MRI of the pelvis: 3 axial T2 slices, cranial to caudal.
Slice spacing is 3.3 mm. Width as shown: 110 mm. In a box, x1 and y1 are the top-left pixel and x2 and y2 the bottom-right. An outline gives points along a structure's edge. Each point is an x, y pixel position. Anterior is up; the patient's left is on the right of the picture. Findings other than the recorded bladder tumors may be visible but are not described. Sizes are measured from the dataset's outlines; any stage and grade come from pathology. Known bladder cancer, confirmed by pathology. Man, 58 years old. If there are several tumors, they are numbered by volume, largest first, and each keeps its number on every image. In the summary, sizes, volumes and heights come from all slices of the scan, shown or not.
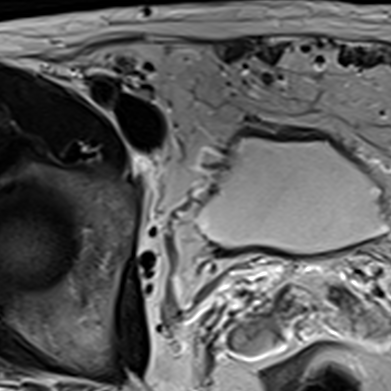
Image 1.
The slice passes just above the recorded tumor.
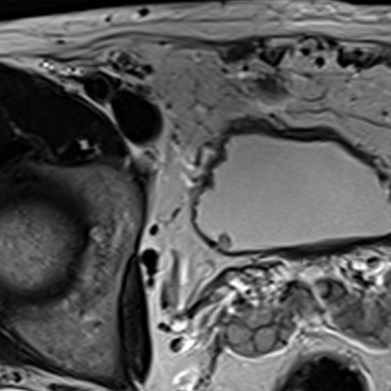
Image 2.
A tumor is seen on the patient's right; it measures 5 x 4 mm on this slice. Position: tumor box x1=218 y1=234 x2=231 y2=248.
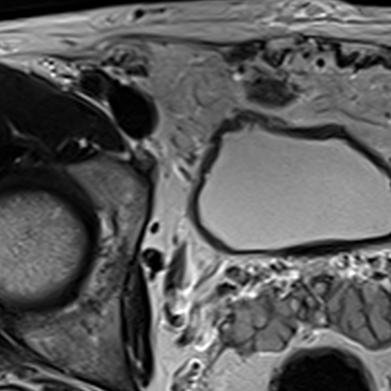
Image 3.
This image lies below the recorded tumor.
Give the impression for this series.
A single bladder tumor is recorded. The tumor: 5 x 4 mm to the patient's right of the midline; largest cross-section at or near image 2. Pathology: non-muscle-invasive bladder cancer, pTa, low grade.